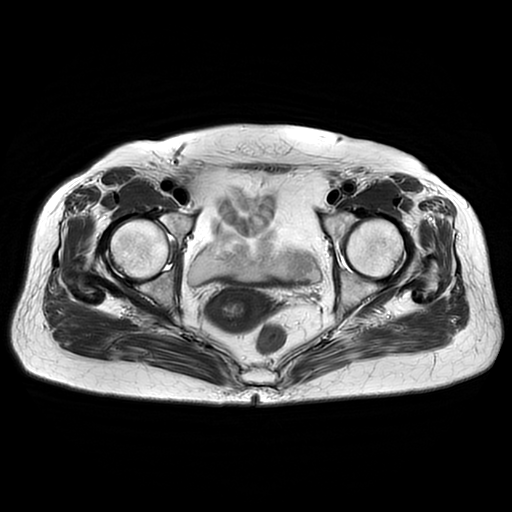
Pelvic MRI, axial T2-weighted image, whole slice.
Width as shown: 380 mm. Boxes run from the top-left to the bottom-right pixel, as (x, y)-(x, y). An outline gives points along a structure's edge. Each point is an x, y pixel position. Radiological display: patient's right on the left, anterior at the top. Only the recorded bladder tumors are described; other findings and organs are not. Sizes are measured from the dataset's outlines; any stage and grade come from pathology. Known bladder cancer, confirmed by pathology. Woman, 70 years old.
A mass on the patient's left measures 23 x 19 mm in this plane.
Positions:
- Mass: outline (292, 256) (300, 256) (313, 263) (314, 266) (313, 269) (304, 278) (294, 279) (286, 275) (286, 269) (289, 264) (289, 260)
On pathology this was non-muscle-invasive (Ta, non-invasive papillary carcinoma) and high grade.